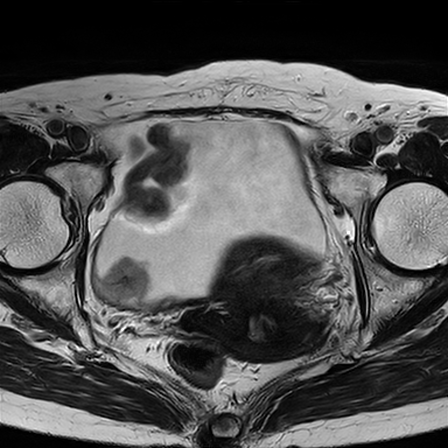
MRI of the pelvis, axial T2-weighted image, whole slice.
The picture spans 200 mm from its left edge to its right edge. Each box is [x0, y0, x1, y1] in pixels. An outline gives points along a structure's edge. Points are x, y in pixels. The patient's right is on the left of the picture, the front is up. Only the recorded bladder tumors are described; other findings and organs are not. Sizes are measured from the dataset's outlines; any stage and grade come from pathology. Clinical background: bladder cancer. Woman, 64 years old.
The mass is seen at box [92, 257, 150, 304].
There is a mass on the patient's right, 2.6 x 2.2 cm on this image.
Recorded pathology: non-muscle-invasive, T1.